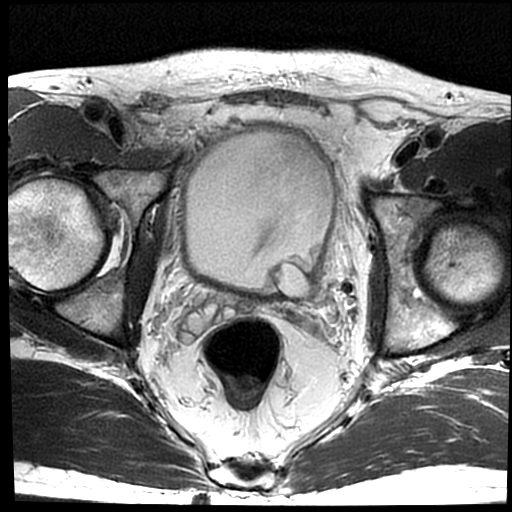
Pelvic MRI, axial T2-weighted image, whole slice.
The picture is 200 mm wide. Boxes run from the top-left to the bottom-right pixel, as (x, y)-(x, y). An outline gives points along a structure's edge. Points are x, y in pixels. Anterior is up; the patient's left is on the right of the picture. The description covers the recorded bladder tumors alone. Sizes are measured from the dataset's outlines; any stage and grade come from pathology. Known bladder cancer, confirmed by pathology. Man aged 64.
A bladder mass measures 3.7 x 1.0 cm in this plane.
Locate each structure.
The bladder mass is seen at outline (317, 244) (320, 245) (317, 257) (310, 269) (306, 270) (290, 260) (284, 260) (277, 266) (274, 286) (270, 292) (249, 292) (238, 288) (240, 285) (259, 285) (264, 278) (266, 267) (277, 260) (300, 255) (306, 263) (309, 262) (311, 250).
Pathology result: pT2, invading muscle; high grade.